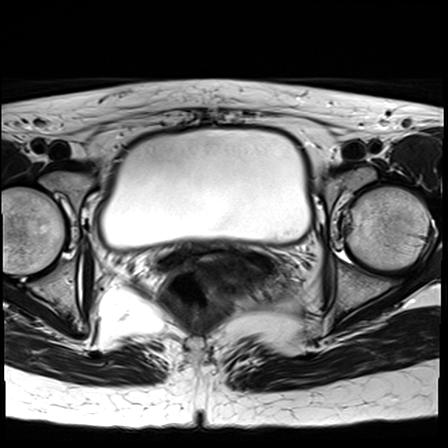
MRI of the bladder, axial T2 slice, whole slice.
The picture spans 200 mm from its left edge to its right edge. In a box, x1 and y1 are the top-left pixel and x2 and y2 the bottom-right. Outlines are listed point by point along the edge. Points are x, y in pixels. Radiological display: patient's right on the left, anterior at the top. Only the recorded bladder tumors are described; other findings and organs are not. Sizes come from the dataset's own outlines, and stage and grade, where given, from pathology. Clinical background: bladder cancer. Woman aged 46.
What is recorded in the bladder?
There are two recorded tumor areas on this image, sized in this plane. Area 1: 5 x 4 mm to the patient's left of the midline, largest section on another slice. Area 2: 5 x 3 mm on the patient's left.
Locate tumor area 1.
Box x1=269 y1=234 x2=279 y2=240.
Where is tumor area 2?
Box x1=286 y1=228 x2=296 y2=233.